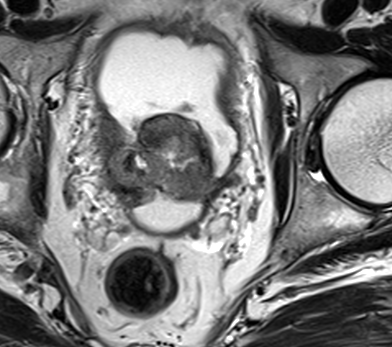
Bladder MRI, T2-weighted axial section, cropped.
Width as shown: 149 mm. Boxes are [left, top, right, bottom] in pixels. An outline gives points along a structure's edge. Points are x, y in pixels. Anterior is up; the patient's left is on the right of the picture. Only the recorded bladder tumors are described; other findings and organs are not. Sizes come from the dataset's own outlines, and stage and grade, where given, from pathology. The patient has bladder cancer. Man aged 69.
The bladder tumor is seen at outline 105,112 123,127 128,143 138,141 145,122 153,115 194,122 210,149 207,182 181,200 171,200 161,190 138,204 125,200 113,186 100,146 99,125.
A bladder tumor measures 48 x 40 mm in this plane. It is larger on other slices.